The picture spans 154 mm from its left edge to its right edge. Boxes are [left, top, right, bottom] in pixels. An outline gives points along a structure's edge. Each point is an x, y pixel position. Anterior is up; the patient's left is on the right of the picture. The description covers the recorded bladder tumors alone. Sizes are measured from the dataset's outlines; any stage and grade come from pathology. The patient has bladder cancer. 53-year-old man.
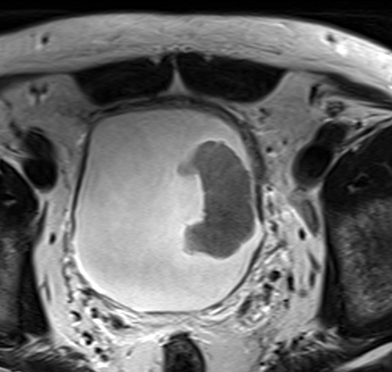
MRI of the pelvis, T2-weighted axial section, cropped.
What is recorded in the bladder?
A tumor is seen; it measures 4.8 x 3.7 cm on this slice.
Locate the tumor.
Outline 208,140 224,141 246,168 256,221 251,237 219,259 184,254 181,248 184,226 200,214 200,180 181,176 176,168 197,143.
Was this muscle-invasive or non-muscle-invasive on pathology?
On pathology this was muscle-invasive (T2, invading muscle) and high grade.